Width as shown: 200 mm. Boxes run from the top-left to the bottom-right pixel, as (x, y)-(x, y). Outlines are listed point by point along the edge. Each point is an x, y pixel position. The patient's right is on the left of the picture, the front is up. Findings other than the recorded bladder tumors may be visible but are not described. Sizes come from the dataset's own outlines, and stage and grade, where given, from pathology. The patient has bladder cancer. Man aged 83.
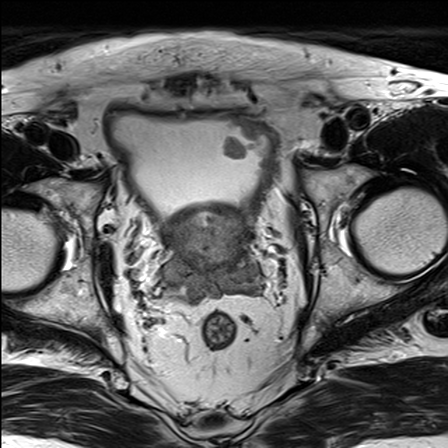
Bladder MRI, axial T2 slice, full field of view.
Findings: A tumor measures 17 x 13 mm in this plane.
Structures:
- Tumor: outline (226, 136) (235, 136) (244, 144) (258, 143) (258, 146) (252, 149) (247, 149) (245, 158) (231, 158) (223, 154) (223, 142)